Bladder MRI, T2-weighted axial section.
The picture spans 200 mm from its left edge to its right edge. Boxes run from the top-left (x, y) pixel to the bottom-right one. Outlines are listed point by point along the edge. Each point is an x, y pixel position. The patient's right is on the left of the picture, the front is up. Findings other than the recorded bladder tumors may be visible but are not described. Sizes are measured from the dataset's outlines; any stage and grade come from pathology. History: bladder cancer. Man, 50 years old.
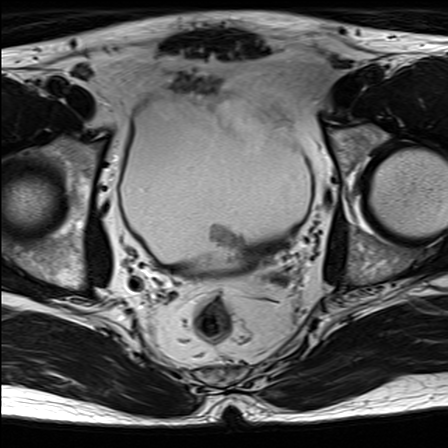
The bladder tumor is seen at box (209, 223) to (261, 265).
A bladder tumor is seen; it measures 2.6 x 1.5 cm on this slice.
Pathology recorded a low-grade, non-muscle-invasive tumor (pTa).